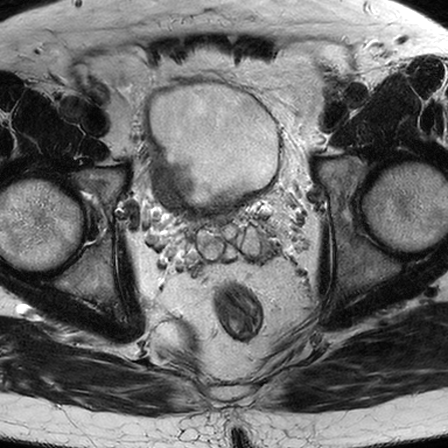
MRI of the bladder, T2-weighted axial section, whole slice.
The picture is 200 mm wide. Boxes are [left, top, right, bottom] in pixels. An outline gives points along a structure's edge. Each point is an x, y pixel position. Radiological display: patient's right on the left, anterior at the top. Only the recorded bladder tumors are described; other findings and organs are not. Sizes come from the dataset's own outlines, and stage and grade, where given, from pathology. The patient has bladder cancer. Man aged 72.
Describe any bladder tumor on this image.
A tumor to the patient's right of the midline measures 34 x 20 mm in this plane. Its largest section is on another slice.
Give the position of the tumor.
Box [149, 140, 195, 208].